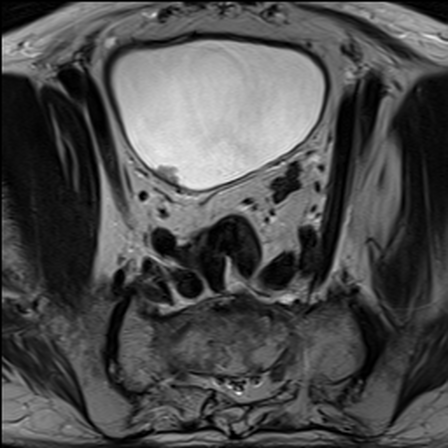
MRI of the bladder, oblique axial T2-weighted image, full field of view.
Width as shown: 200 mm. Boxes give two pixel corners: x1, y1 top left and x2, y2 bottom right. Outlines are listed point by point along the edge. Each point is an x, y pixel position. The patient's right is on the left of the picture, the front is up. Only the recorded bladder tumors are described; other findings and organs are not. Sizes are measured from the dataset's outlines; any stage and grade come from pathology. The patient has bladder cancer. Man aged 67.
There is a bladder tumor on the patient's right, 16 x 8 mm on this image.
The bladder tumor is seen at box x1=150 y1=164 x2=179 y2=185.
Pathology: non-muscle-invasive bladder cancer, pTa, low grade.